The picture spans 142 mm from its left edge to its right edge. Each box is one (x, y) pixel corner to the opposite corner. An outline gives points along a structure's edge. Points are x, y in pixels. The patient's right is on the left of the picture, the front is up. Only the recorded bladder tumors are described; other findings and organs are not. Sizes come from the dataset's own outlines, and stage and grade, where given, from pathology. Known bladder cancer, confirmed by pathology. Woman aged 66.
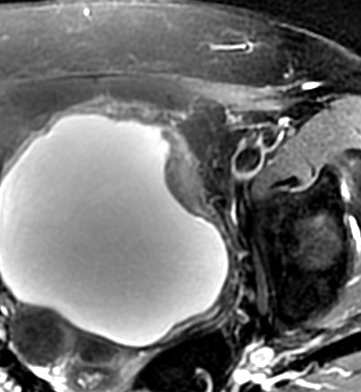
Pelvic MRI, axial T2 slice.
Findings: A mass on the patient's left measures 46 x 17 mm in this plane.
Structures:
- Mass: outline 158,129 176,136 197,154 199,167 195,170 195,177 199,185 199,192 219,227 213,222 204,222 192,217 172,194 172,190 165,179 165,163 168,156 168,145 165,142 165,138 158,133
Pathology: muscle-invasive bladder cancer, pT2, high grade.